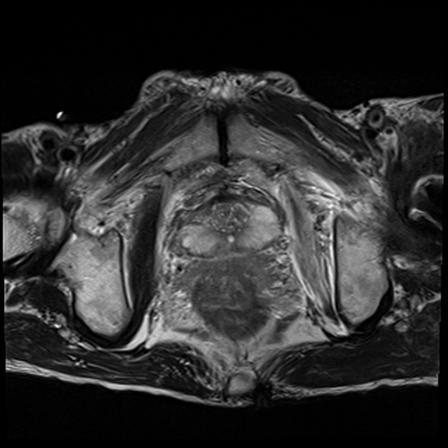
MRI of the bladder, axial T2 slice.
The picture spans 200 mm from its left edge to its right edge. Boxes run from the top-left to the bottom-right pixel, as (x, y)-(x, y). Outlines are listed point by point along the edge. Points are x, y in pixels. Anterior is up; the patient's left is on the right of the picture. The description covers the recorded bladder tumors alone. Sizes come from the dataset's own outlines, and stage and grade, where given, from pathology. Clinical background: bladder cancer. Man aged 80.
Findings: There is a tumor, 52 x 30 mm on this image. This slice lies below its largest section.
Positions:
- Tumor: box (167, 242)-(280, 296)